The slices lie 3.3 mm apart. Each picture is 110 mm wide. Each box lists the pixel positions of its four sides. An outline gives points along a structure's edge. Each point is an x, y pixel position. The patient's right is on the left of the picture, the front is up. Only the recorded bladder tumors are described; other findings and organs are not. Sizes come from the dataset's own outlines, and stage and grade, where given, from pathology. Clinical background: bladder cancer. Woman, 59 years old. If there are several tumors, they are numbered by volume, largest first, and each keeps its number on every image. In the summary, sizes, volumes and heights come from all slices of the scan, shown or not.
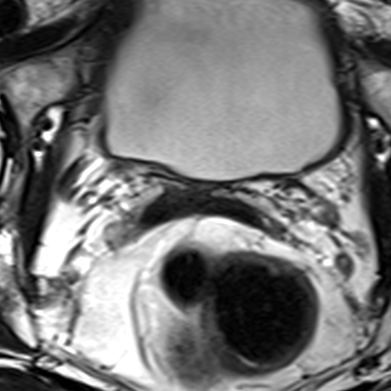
MRI of the pelvis: 5 axial T2-weighted images, ordered from cranial to caudal.
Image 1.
This image lies above the recorded tumor.
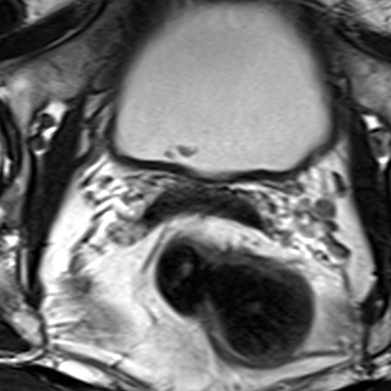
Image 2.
There is a bladder tumor, 11 x 6 mm on this image. Position: bladder tumor box left=165, top=143, right=199, bottom=162.
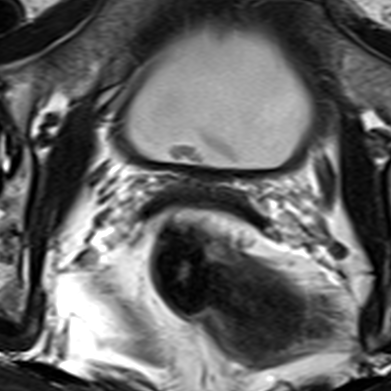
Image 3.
A bladder tumor is seen; it measures 11 x 8 mm on this slice. Position: bladder tumor box left=169, top=145, right=204, bottom=164.
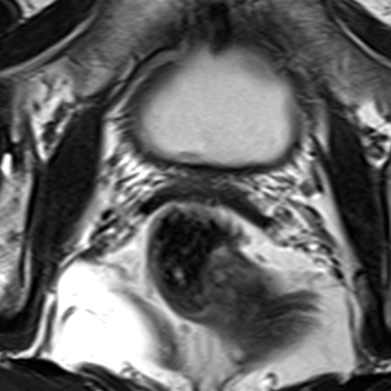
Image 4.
A bladder tumor measures 9 x 4 mm in this plane. Position: bladder tumor box left=178, top=149, right=206, bottom=162.
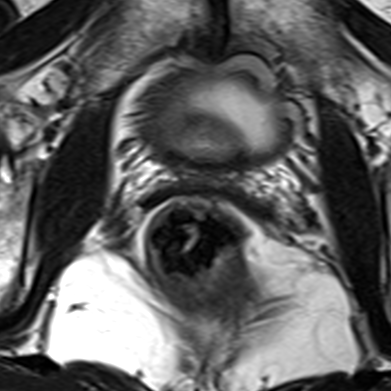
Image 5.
This image lies below the recorded tumor.
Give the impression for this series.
There is one recorded bladder tumor. The tumor: 11 x 8 mm; largest cross-section at or near image 3. Pathology result: pTa, non-invasive papillary carcinoma; low grade.